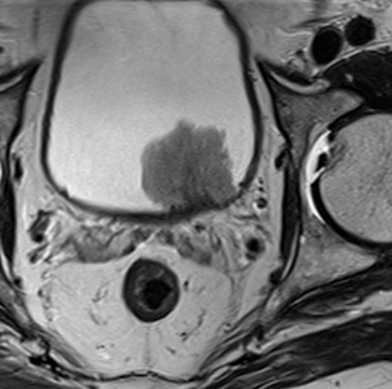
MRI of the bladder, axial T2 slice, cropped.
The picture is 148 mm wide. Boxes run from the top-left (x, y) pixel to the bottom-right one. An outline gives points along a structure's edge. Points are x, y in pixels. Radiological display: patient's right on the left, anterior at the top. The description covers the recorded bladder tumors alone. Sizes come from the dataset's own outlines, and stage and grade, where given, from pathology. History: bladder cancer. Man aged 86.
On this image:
- Bladder tumor: box (140, 118) to (235, 210)
A bladder tumor is seen on the patient's left; it measures 40 x 37 mm on this slice.
Pathology: non-muscle-invasive bladder cancer, pT1, high grade.